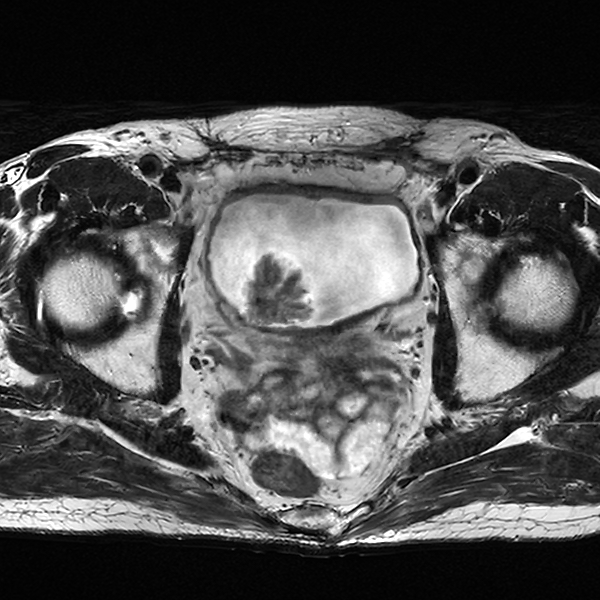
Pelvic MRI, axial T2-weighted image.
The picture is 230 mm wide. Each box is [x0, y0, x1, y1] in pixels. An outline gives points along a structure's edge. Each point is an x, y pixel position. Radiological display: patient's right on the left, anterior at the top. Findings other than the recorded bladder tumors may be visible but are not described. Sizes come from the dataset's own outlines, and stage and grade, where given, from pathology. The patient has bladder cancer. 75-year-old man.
Bladder tumor: box [240, 250, 314, 322].
A bladder tumor is seen; it measures 3.0 x 2.9 cm on this slice.
Pathology result: pT3, invading perivesical tissue; high grade.